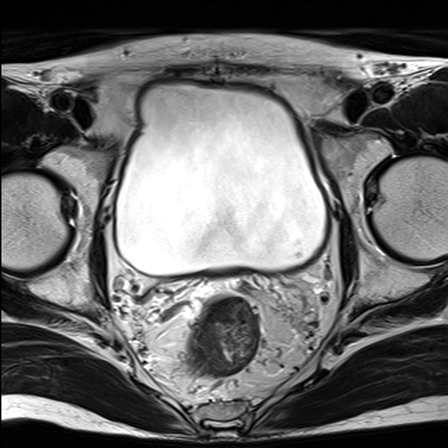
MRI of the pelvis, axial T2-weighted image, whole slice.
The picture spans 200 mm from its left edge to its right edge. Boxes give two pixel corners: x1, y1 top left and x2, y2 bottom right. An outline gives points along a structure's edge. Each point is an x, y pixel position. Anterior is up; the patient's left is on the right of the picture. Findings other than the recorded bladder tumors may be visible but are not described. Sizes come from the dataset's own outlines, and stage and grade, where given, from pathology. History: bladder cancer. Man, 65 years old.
There is a bladder tumor to the patient's left of the midline, 4 x 3 mm on this image. Its largest section is on another slice.
Positions:
- Bladder tumor: box x1=294 y1=252 x2=303 y2=258